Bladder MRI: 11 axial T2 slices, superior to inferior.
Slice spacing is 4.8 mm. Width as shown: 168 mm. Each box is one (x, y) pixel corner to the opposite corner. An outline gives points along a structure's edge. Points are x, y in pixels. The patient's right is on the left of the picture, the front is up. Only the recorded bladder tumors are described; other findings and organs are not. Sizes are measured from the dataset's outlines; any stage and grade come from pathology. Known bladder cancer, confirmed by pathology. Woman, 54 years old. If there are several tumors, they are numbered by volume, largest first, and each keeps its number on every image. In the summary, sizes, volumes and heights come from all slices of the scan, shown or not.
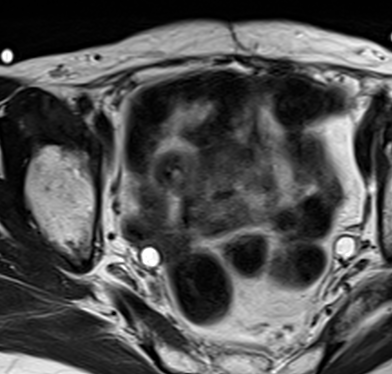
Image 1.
The slice passes just above the recorded tumor.
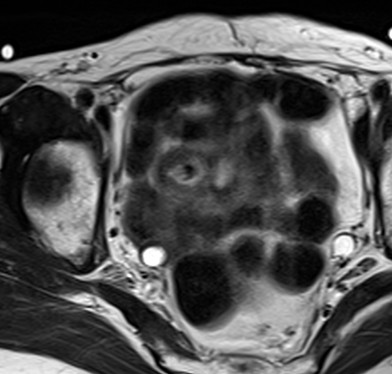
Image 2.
A bladder mass is seen; it measures 4.7 x 3.3 cm on this slice. This slice lies above its largest section. Position: bladder mass box (152, 141) to (260, 213).
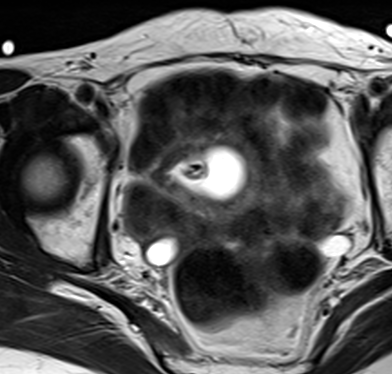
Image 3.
A bladder mass is seen; it measures 4.3 x 3.9 cm on this slice. It is larger on other slices. Position: bladder mass outline 214,133 238,134 254,154 261,171 261,187 249,209 230,220 212,220 178,203 165,191 165,183 171,180 192,191 200,191 211,198 221,198 229,196 241,185 243,162 236,153 229,149 194,153 187,147 194,138.
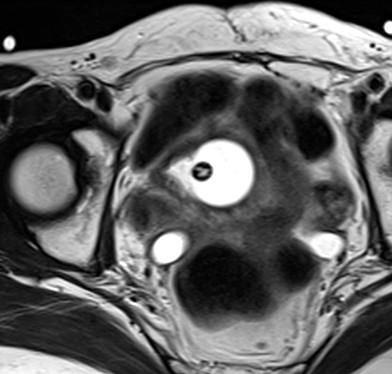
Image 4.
A bladder mass is seen; it measures 4.8 x 4.5 cm on this slice. Its largest section is on another slice. Position: bladder mass outline 220,122 241,122 249,127 274,185 272,202 267,209 240,223 212,223 198,220 165,182 174,180 185,183 211,207 223,207 245,192 254,178 254,163 238,144 214,134 214,125.
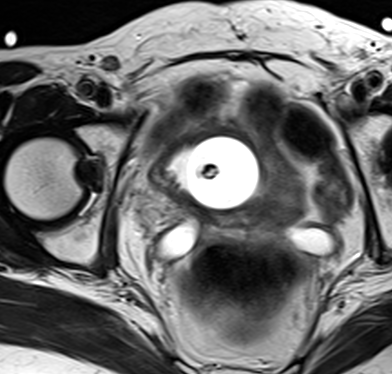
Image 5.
There is a bladder mass, 4.5 x 3.8 cm on this image. This slice lies above its largest section. Position: bladder mass outline 234,122 249,129 267,147 279,165 279,182 276,200 265,214 245,223 230,223 212,218 205,212 203,207 196,200 209,209 232,209 250,196 259,178 258,162 249,145 234,129.
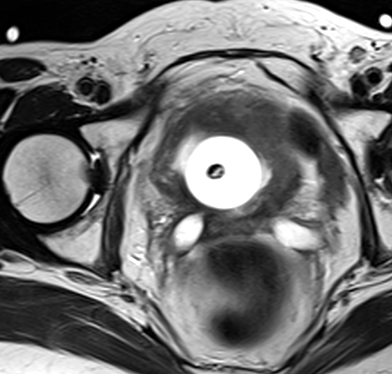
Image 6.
There is a bladder mass, 4.5 x 4.0 cm on this image. It is larger on other slices. Position: bladder mass outline 223,115 245,115 261,122 301,163 301,180 290,191 247,214 229,211 252,196 265,174 265,165 250,147 229,136 216,124.
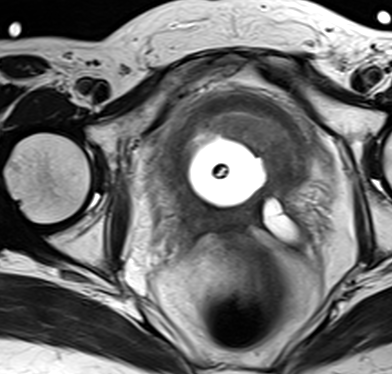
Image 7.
A bladder mass is seen; it measures 6.5 x 5.7 cm on this slice. Position: bladder mass box (165, 96) to (312, 229).
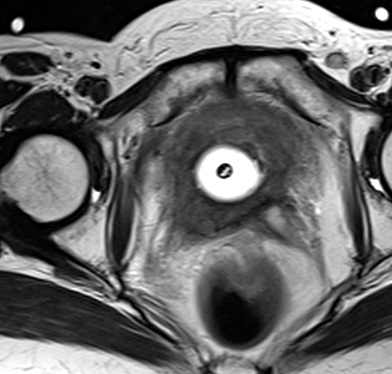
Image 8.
A bladder mass is seen; it measures 6.5 x 5.6 cm on this slice. Position: bladder mass box (163, 105) to (300, 233).
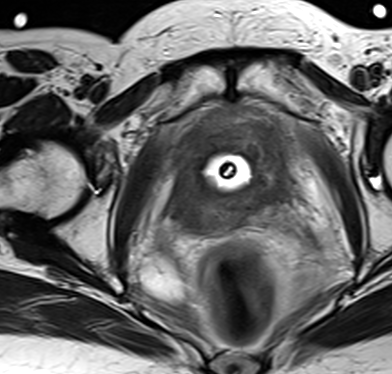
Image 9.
There are two recorded tumor areas on this image, sized in this plane. Tumor (larger area) at box (167, 107) to (291, 231): 5.7 x 5.5 cm. Tumor (smaller area) at box (219, 167) to (233, 173): 6 x 3 mm.
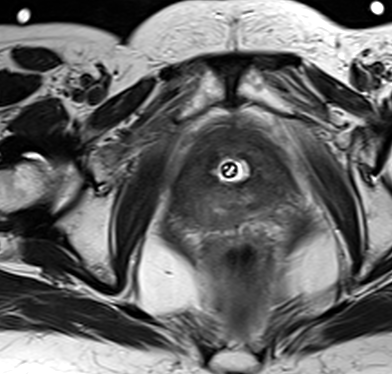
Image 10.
There is a bladder mass, 5.3 x 4.2 cm on this image. Position: bladder mass box (172, 134) to (287, 229).
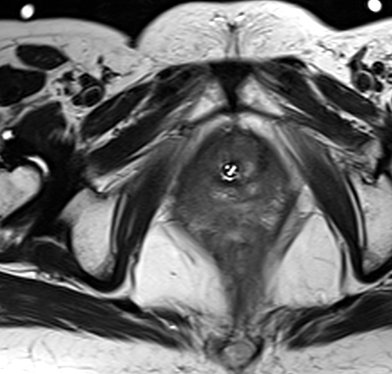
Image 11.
The slice passes just below the recorded tumor.
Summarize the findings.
- There is one recorded bladder tumor.
- The tumor: 6.5 x 5.6 x 4.3 cm, about 50 mL; largest cross-section at or near image 8.
- Recorded pathology: muscle-invasive, T4.